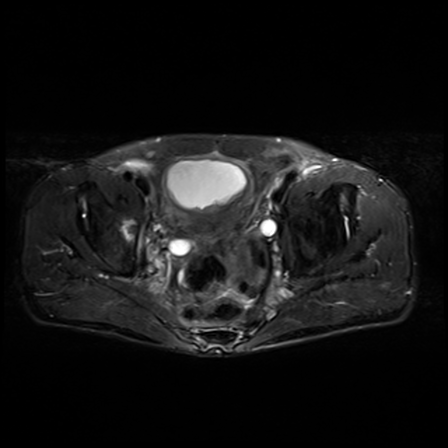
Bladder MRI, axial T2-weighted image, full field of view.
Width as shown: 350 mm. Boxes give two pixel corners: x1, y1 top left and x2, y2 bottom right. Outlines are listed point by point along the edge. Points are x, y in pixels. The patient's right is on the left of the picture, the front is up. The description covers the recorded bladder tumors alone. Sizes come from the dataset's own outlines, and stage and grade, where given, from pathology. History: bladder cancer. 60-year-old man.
A mass measures 75 x 51 mm in this plane.
[{"name": "mass", "at": "box x1=160 y1=183 x2=251 y2=241"}]
Pathology: muscle-invasive bladder cancer, pT4, high grade.